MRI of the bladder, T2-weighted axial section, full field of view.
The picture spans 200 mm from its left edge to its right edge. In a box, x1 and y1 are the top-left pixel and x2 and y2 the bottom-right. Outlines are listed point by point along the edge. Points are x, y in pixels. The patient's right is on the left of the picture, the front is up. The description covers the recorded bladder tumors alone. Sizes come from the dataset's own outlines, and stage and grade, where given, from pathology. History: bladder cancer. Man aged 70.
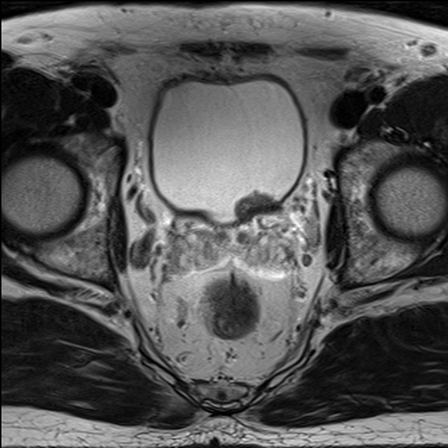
Bladder mass: outline 254,189 272,193 272,198 279,200 277,206 258,207 249,212 244,219 235,220 237,217 233,214 233,202.
A bladder mass measures 22 x 12 mm in this plane.
Pathology recorded a high-grade, non-muscle-invasive tumor (pTa).